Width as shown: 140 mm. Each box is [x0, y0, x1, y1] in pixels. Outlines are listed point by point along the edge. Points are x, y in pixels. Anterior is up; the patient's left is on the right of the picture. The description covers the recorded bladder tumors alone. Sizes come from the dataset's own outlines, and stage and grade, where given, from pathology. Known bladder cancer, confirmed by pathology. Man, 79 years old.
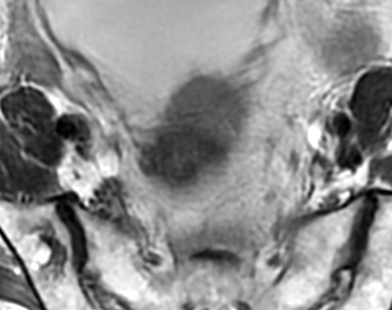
MRI of the bladder, axial T2-weighted image, magnified view.
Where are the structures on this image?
The tumor lies at box [165, 71, 252, 144].
A tumor measures 3.2 x 2.7 cm in this plane.
Pathology: muscle-invasive bladder cancer, pT2, high grade.